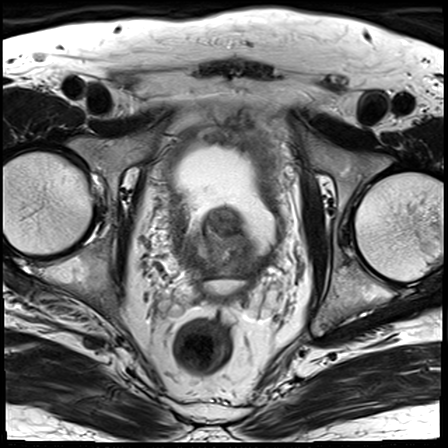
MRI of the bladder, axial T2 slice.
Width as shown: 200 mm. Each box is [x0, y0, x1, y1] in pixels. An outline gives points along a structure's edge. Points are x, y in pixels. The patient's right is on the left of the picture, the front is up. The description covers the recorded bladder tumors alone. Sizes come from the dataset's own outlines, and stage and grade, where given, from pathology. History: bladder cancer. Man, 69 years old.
There is a mass, 31 x 20 mm on this image. This slice lies below its largest section.
The mass lies at box [204, 204, 245, 272].